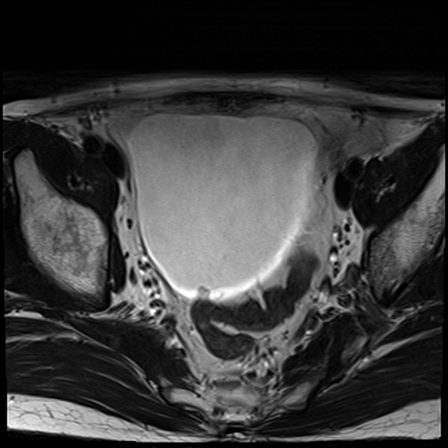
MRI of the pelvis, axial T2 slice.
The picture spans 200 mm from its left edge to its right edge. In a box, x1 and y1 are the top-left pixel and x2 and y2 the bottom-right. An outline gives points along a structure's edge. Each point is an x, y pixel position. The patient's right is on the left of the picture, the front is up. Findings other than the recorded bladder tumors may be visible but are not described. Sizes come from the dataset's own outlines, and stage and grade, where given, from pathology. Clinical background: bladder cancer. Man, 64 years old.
Findings: A bladder tumor measures 8 x 7 mm in this plane.
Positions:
- Bladder tumor: box x1=196 y1=286 x2=209 y2=299
Pathology: non-muscle-invasive bladder cancer, pTa, low grade.